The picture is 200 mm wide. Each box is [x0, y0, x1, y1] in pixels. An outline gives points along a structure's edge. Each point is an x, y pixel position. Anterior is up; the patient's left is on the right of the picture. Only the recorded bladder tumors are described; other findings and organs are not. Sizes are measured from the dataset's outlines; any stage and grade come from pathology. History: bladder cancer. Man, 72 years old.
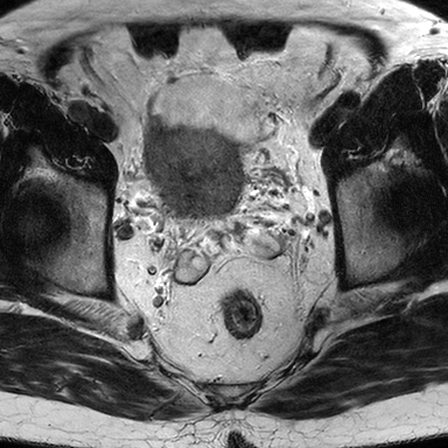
MRI of the bladder, T2-weighted axial section, full field of view.
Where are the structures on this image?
The bladder tumor lies at outline 158,112 170,123 244,138 242,181 230,210 180,216 165,207 142,152 142,130.
A bladder tumor measures 56 x 47 mm in this plane.
Pathology recorded a high-grade, muscle-invasive tumor (pT4).